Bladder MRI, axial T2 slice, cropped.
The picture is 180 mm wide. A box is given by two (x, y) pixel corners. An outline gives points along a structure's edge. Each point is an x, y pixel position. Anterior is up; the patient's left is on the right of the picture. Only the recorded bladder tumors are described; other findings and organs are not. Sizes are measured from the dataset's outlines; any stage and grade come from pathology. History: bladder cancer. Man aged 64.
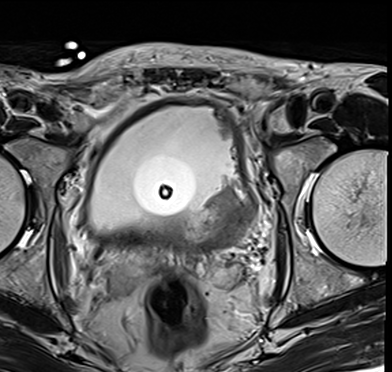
There is a bladder mass on the patient's left, 4.1 x 2.9 cm on this image. This slice lies below its largest section.
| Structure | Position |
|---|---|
| bladder mass | outline (224, 172) (239, 175) (254, 199) (254, 216) (237, 244) (196, 251) (180, 236) (180, 221) (188, 210) (209, 198) (210, 188) |